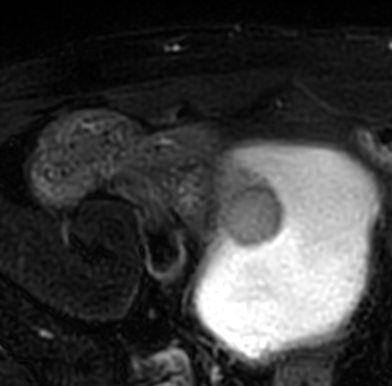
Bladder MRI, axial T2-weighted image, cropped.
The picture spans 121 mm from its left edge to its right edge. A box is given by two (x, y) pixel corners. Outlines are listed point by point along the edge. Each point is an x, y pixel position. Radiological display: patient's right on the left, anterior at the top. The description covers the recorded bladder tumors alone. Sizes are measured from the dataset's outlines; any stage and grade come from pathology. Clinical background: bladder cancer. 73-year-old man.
Bladder tumor: box (210, 149)-(281, 247).
A bladder tumor measures 31 x 21 mm in this plane.
Pathology result: pT1, invading subepithelial connective tissue; high grade.